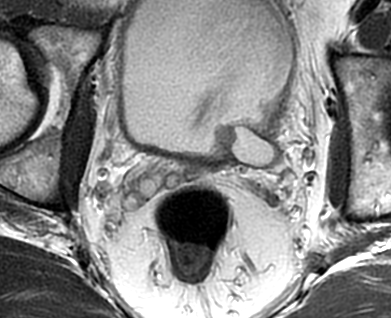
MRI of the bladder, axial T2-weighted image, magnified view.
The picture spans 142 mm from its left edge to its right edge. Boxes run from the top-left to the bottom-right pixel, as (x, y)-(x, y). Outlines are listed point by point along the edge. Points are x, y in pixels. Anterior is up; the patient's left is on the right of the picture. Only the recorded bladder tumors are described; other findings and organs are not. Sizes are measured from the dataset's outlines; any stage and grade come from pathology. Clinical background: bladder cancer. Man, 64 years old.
Two tumor areas are recorded; sizes are in this plane. Area 1: 22 x 8 mm on the patient's left. Area 2: 14 x 9 mm.
Tumor area 1 is seen at outline (283, 89) (284, 104) (268, 120) (265, 127) (256, 130) (235, 124) (234, 122) (238, 118) (247, 118) (250, 122) (258, 120) (263, 113) (263, 106).
Tumor area 2 lies at box (209, 126)-(234, 159).
Pathology: muscle-invasive bladder cancer, pT2, high grade.